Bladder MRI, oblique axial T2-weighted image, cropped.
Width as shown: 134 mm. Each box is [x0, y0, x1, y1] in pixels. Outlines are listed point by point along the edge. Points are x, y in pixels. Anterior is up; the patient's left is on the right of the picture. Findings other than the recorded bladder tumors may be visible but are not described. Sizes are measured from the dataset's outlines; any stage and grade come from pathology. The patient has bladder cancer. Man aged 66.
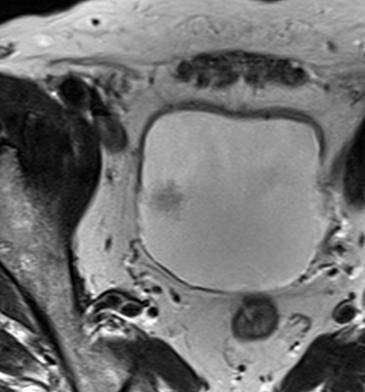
Tumor: outline 167,178 180,188 180,203 174,212 152,208 145,203 145,195 158,182.
A tumor is seen on the patient's right; it measures 1.5 x 1.3 cm on this slice. Its largest section is on another slice.